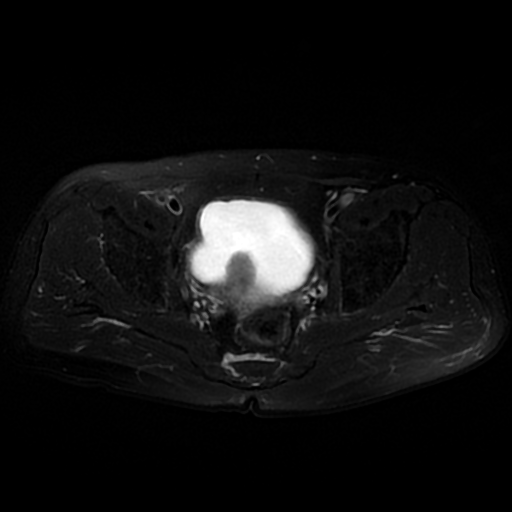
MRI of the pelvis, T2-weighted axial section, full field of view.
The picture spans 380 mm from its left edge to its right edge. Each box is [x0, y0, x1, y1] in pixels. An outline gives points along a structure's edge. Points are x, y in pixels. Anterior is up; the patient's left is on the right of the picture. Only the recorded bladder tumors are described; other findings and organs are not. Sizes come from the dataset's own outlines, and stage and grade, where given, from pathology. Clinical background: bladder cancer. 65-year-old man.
A tumor is seen; it measures 56 x 47 mm on this slice.
The tumor is seen at outline 236,252 250,257 258,287 265,293 279,296 277,305 247,315 235,315 233,303 207,287 207,282 227,276 227,261.
Recorded pathology: muscle-invasive, T2.